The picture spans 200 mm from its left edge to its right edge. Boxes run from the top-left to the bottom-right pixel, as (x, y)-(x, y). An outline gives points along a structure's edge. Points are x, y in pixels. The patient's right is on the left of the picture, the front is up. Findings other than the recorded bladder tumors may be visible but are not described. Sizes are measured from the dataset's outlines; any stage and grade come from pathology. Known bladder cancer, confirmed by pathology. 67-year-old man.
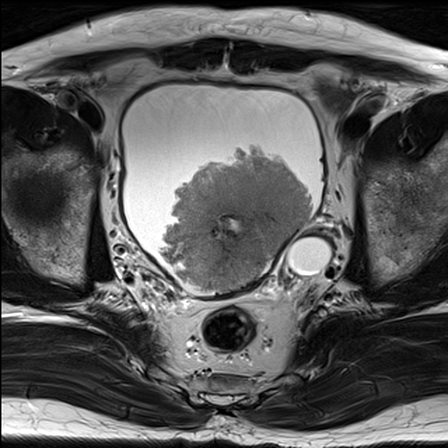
Pelvic MRI, axial T2-weighted image.
Findings: A tumor is seen; it measures 74 x 55 mm on this slice.
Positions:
- Tumor: outline (249, 144) (261, 146) (266, 154) (277, 153) (294, 170) (308, 191) (310, 212) (300, 231) (256, 279) (214, 294) (185, 287) (171, 276) (171, 266) (161, 262) (157, 245) (163, 221) (177, 217) (171, 212) (175, 186) (199, 165) (231, 160) (237, 146) (247, 151)
Recorded pathology: muscle-invasive, T4.